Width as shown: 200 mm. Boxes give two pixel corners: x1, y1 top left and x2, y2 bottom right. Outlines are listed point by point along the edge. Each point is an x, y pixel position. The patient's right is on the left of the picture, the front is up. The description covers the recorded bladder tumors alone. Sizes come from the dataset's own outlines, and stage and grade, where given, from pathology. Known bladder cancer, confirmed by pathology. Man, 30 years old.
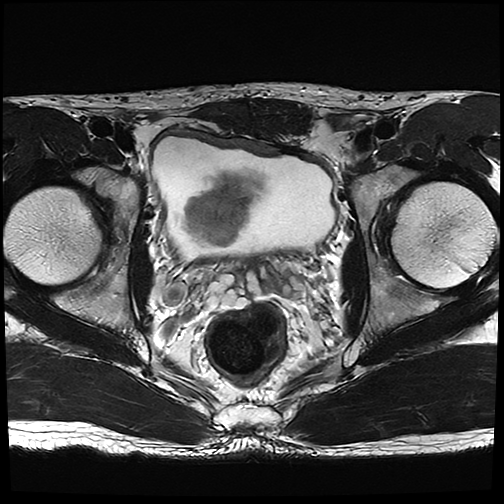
Pelvic MRI, axial T2-weighted image, whole slice.
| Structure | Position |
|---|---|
| bladder tumor | box x1=182 y1=189 x2=243 y2=246 |
A bladder tumor is seen; it measures 2.6 x 2.4 cm on this slice.
Pathology: muscle-invasive bladder cancer, pT3, high grade.